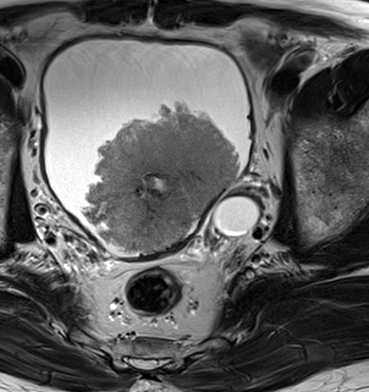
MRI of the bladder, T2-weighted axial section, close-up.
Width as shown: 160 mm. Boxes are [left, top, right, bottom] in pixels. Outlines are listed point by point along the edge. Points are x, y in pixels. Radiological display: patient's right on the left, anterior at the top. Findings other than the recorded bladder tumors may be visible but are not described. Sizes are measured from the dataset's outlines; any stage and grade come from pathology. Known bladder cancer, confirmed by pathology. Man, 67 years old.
A bladder tumor is seen; it measures 7.4 x 5.5 cm on this slice.
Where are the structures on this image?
The bladder tumor is seen at box [79, 101, 238, 256].
Pathology recorded a low-grade, muscle-invasive tumor (pT4).